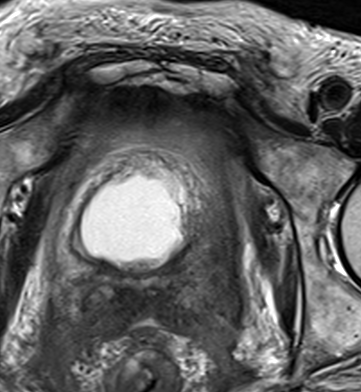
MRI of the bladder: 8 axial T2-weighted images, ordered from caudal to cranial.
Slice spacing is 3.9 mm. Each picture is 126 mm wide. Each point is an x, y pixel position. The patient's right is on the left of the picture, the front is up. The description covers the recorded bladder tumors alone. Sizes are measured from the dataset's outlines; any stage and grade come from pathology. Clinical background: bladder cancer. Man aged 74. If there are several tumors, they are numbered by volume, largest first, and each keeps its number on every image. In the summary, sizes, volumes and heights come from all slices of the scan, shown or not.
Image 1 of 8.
This image lies below the recorded tumor.
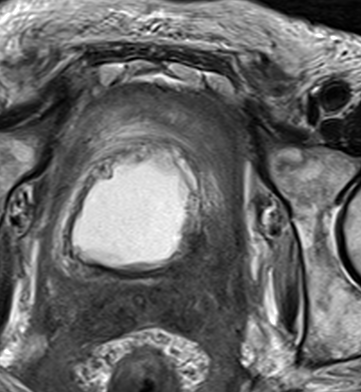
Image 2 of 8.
A bladder tumor measures 2.8 x 1.0 cm in this plane. Position: bladder tumor (187, 246).
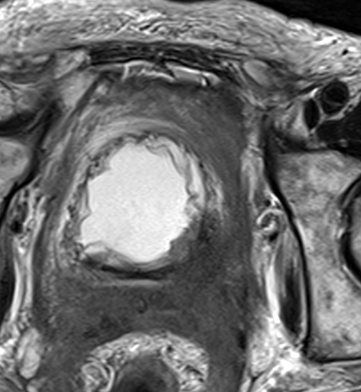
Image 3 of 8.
A bladder tumor measures 2.3 x 0.9 cm in this plane. Its largest section is on another slice. Position: bladder tumor (187, 237).
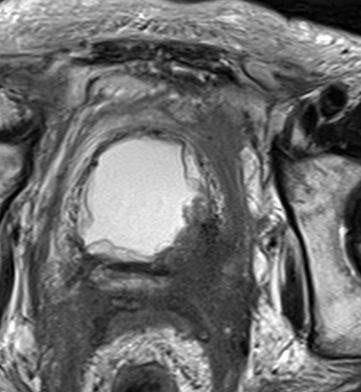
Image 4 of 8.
A bladder tumor measures 2.9 x 1.6 cm in this plane. Position: bladder tumor (191, 243).
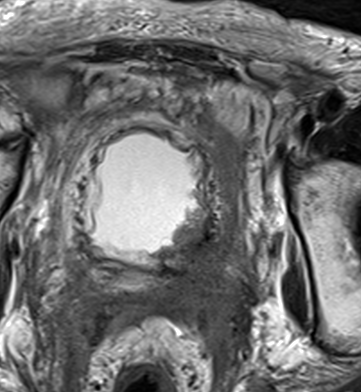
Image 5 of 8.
A bladder tumor is seen; it measures 2.7 x 1.1 cm on this slice. Position: bladder tumor (187, 232).
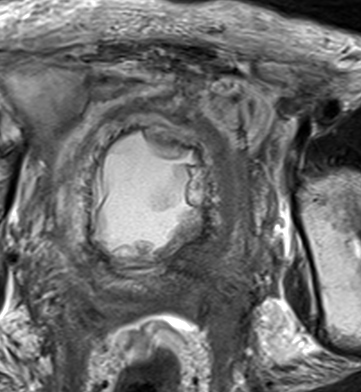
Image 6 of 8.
There is a bladder tumor, 2.5 x 0.9 cm on this image. Position: bladder tumor (189, 221).
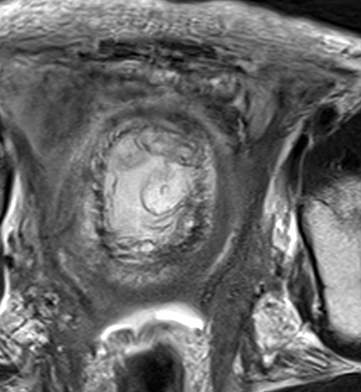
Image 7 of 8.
A bladder tumor is seen; it measures 1.1 x 0.5 cm on this slice. This slice lies above its largest section. Position: bladder tumor (171, 239).
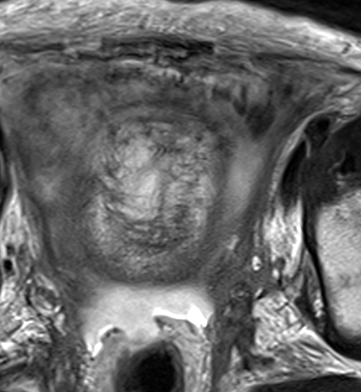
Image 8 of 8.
This image lies above the recorded tumor.
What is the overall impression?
- There is one recorded bladder tumor.
- The tumor: 2.9 x 1.6 x 2.3 cm, about 4 mL; largest cross-section at or near image 4.
- Pathology recorded a high-grade, muscle-invasive tumor (pT4).